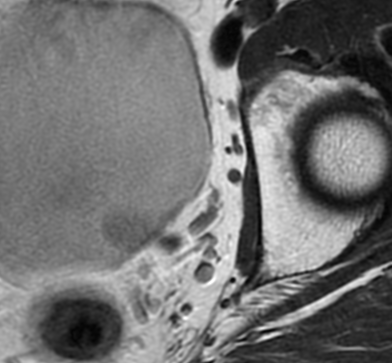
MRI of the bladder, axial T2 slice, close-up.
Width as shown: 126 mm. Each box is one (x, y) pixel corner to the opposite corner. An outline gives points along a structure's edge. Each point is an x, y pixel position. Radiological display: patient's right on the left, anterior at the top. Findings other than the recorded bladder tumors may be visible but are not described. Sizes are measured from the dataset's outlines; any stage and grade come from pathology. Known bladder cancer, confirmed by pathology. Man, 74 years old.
There is a tumor on the patient's left, 18 x 16 mm on this image.
The tumor occupies outline 115,204 140,207 150,214 152,232 138,247 118,251 102,234 102,216.
Pathology recorded a high-grade, muscle-invasive tumor (pT2).